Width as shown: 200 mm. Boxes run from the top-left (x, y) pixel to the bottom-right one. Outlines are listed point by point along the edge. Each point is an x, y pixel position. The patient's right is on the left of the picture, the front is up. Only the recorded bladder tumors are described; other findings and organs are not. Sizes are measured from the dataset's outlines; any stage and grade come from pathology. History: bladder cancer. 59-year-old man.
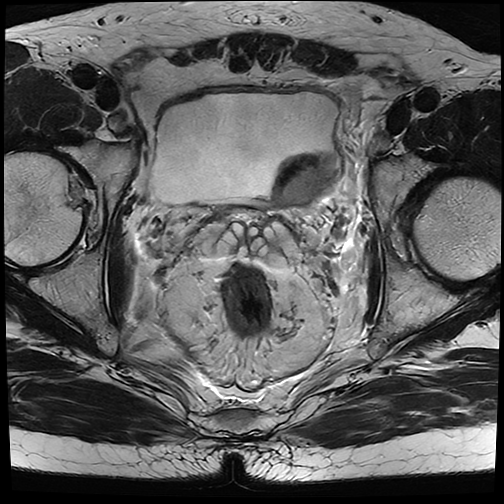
MRI of the pelvis, axial T2 slice.
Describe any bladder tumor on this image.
There is a bladder tumor to the patient's left of the midline, 34 x 12 mm on this image. It is larger on other slices.
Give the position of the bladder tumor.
Outline 330,151 336,152 336,177 330,186 305,205 277,208 270,204 281,198 294,180 313,168 320,157.